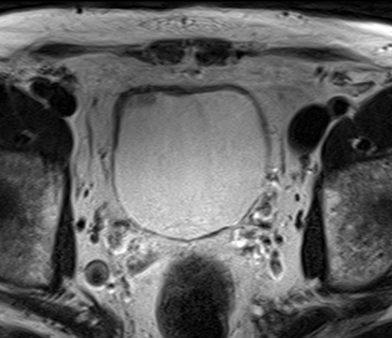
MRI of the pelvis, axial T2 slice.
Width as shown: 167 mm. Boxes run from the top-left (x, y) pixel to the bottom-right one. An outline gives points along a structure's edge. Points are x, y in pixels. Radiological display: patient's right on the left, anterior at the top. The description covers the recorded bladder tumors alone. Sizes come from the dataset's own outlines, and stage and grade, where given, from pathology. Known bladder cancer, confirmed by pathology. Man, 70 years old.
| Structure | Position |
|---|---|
| bladder tumor | box (125, 91) to (159, 108) |
A bladder tumor is seen on the patient's right; it measures 1.6 x 0.8 cm on this slice.
Pathology result: pTa, non-invasive papillary carcinoma; high grade.